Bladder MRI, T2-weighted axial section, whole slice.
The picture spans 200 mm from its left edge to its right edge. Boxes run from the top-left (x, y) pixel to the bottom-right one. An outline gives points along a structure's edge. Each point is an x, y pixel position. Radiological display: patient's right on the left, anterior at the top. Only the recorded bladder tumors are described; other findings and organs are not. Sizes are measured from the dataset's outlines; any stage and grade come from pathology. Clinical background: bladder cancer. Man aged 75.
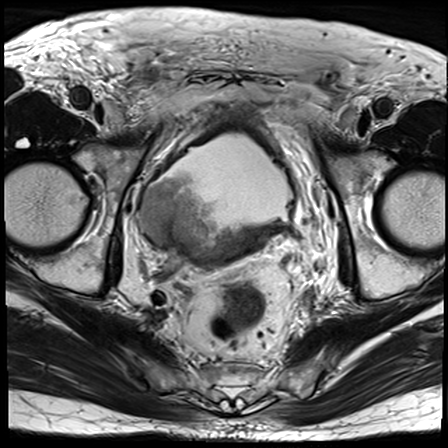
[{"name": "tumor", "at": "outline 175,170 188,170 192,178 182,192 188,188 205,203 216,200 212,213 216,233 240,228 241,223 266,226 277,217 287,227 272,231 261,248 206,269 171,240 154,241 132,217 147,189"}]
A tumor measures 70 x 44 mm in this plane.
Pathology result: pT2, invading muscle; high grade.